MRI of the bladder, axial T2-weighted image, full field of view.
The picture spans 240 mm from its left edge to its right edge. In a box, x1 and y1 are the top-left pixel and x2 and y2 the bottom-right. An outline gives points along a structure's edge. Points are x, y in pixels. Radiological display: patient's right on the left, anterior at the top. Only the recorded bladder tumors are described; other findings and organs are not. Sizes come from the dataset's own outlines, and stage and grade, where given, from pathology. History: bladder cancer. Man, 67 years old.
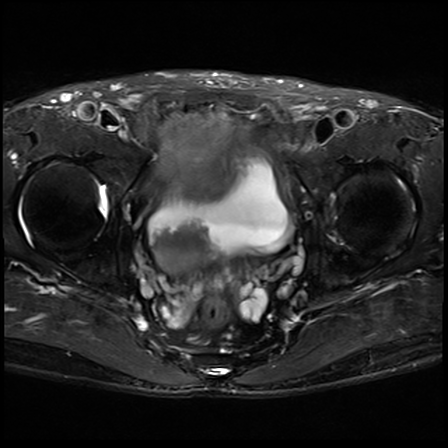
Findings: A mass is seen on the patient's right; it measures 41 x 34 mm on this slice.
Structures:
- Mass: outline 188,219 199,219 207,227 210,241 224,255 188,276 170,276 160,269 151,252 151,237 156,230
Pathology: non-muscle-invasive bladder cancer, pTa, low grade.